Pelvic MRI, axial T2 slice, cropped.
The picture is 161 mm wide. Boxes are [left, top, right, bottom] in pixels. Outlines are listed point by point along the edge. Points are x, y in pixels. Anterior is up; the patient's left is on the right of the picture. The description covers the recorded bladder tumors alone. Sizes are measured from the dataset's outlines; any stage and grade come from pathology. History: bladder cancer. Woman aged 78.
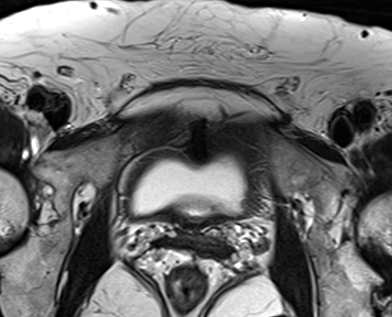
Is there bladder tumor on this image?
There is a mass on the patient's left, 10 x 4 mm on this image. Its largest section is on another slice.
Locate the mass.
Box [239, 189, 247, 210].